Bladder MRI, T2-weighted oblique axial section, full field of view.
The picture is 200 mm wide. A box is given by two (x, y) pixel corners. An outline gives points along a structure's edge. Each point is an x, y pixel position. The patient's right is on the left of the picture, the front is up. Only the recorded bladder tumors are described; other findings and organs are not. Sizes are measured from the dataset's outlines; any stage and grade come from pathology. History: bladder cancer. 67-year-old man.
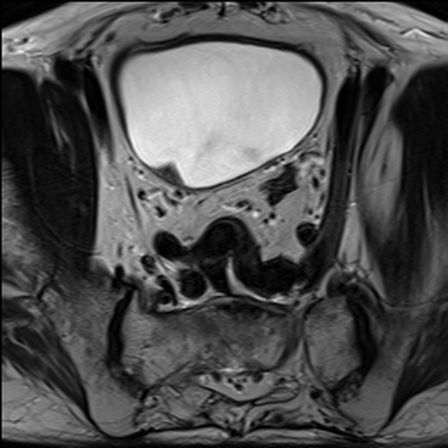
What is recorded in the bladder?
A bladder tumor is seen on the patient's right; it measures 1.9 x 0.9 cm on this slice.
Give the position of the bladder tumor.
Outline (167, 161) (174, 161) (175, 163) (179, 175) (188, 186) (186, 184) (177, 184) (151, 168) (151, 167) (160, 167).
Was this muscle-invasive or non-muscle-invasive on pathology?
Pathology recorded a low-grade, non-muscle-invasive tumor (pTa).